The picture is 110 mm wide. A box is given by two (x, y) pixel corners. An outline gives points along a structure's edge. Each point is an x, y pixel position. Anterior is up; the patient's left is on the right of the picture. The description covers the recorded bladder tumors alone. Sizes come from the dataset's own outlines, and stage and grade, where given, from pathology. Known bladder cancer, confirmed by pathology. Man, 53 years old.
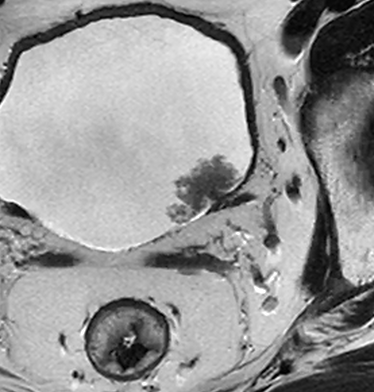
MRI of the pelvis, axial T2 slice, cropped.
A tumor is seen on the patient's left; it measures 26 x 14 mm on this slice.
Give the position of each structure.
The tumor lies at outline (212, 154) (222, 155) (234, 164) (240, 170) (240, 176) (222, 195) (207, 196) (191, 218) (173, 223) (165, 209) (172, 205) (177, 207) (182, 201) (176, 193) (176, 181) (199, 159).
On pathology this was non-muscle-invasive (Ta, non-invasive papillary carcinoma) and low grade.